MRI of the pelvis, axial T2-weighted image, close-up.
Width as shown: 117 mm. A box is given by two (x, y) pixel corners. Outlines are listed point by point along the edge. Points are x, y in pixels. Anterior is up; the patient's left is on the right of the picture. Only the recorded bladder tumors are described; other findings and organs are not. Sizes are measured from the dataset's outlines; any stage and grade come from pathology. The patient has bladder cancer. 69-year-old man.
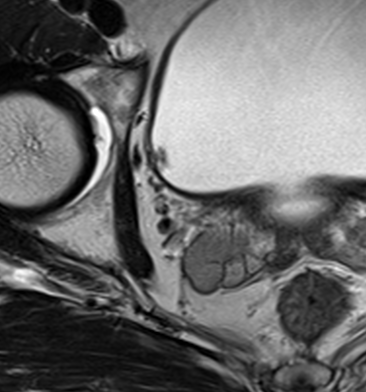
A bladder mass to the patient's right of the midline measures 8 x 4 mm in this plane. It is larger on other slices.
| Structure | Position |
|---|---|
| bladder mass | box (156, 146)-(169, 169) |